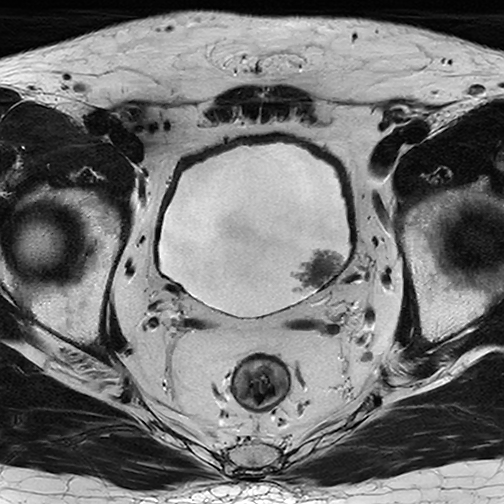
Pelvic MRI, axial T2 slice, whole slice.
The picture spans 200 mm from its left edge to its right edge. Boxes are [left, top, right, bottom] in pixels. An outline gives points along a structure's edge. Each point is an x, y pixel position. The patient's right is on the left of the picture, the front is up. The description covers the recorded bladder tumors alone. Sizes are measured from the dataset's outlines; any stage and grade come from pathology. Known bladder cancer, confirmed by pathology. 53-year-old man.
There is a mass to the patient's left of the midline, 25 x 14 mm on this image.
The mass lies at outline 314,247 331,248 342,255 339,266 333,275 311,290 304,293 293,292 293,289 299,286 299,282 290,273 301,262 309,260 310,251.
Pathology: non-muscle-invasive bladder cancer, pTa, low grade.